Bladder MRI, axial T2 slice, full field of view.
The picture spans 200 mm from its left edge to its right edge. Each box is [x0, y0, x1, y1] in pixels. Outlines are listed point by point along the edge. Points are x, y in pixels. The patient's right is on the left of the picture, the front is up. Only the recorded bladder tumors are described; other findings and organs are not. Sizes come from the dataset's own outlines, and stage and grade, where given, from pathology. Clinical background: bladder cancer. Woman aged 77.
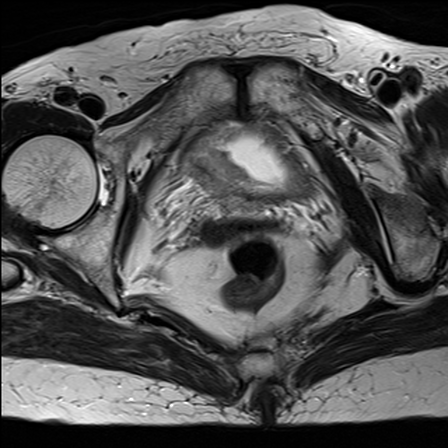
A bladder mass is seen; it measures 44 x 23 mm on this slice.
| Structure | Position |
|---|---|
| bladder mass | outline 203,144 226,149 231,160 245,165 245,171 252,179 273,184 255,184 252,189 238,186 224,195 206,195 200,182 179,160 181,156 189,160 193,150 |
Recorded pathology: muscle-invasive, T2.